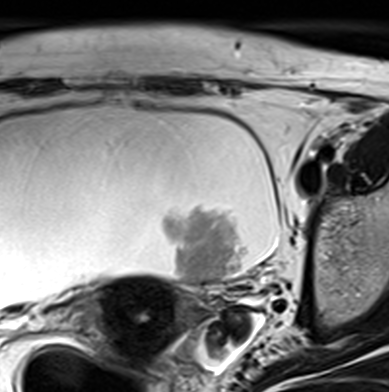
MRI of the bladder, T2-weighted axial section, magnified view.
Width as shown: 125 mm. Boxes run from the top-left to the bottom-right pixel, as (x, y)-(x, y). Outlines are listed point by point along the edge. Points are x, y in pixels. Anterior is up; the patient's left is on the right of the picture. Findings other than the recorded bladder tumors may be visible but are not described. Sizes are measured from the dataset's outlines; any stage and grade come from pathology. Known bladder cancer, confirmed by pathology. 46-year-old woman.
A mass to the patient's left of the midline measures 31 x 29 mm in this plane.
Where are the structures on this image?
Mass: box (161, 204)-(250, 281).
Recorded pathology: non-muscle-invasive, Ta.